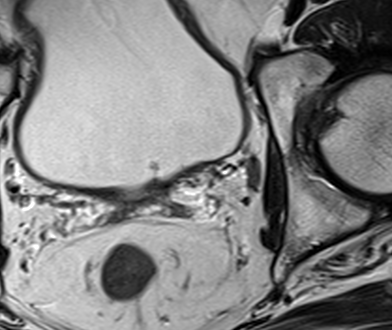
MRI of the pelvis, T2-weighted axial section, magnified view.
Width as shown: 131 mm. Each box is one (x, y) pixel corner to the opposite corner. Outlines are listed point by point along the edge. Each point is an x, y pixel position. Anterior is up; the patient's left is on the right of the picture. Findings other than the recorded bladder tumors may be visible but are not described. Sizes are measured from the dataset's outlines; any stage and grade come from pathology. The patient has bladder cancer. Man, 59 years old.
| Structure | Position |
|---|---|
| mass | box (150, 159) to (160, 179) |
A mass measures 7 x 4 mm in this plane.
Pathology recorded a high-grade, non-muscle-invasive tumor (pTa).